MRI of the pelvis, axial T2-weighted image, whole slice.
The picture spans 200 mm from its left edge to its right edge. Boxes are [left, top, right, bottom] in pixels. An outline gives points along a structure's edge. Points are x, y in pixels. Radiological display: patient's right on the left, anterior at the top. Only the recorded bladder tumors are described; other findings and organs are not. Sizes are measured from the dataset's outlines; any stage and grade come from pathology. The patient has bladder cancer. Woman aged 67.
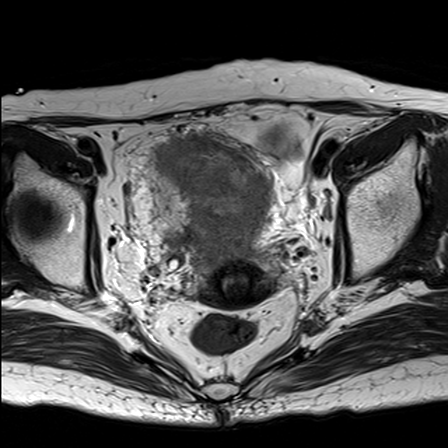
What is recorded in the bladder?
There is a mass, 74 x 65 mm on this image.
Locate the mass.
Outline 198,126 238,137 266,160 277,192 255,244 276,247 259,263 235,256 200,270 186,252 182,268 177,256 163,259 170,247 161,241 163,227 177,223 182,205 179,195 150,165 149,147 161,136.
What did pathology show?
Recorded pathology: muscle-invasive, T4.